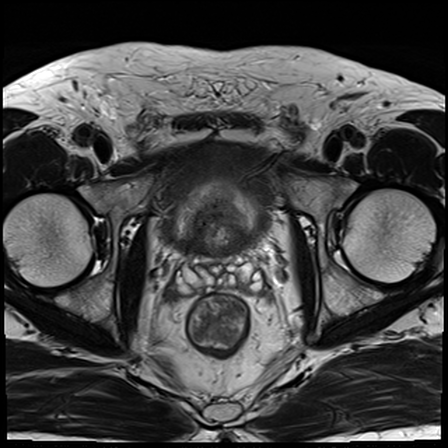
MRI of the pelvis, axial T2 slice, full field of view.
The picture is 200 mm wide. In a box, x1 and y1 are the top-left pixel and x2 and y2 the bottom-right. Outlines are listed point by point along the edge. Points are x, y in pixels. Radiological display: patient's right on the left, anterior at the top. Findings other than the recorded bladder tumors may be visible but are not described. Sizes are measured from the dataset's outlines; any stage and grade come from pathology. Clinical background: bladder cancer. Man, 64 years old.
There is a tumor, 31 x 18 mm on this image. It is larger on other slices.
[{"name": "tumor", "at": "outline 216,184 227,184 231,186 235,195 233,203 224,198 220,198 217,202 206,203 192,220 193,235 185,235 184,227 186,226 181,217 184,212 182,203 191,193 198,193 200,199 207,196 212,186"}]